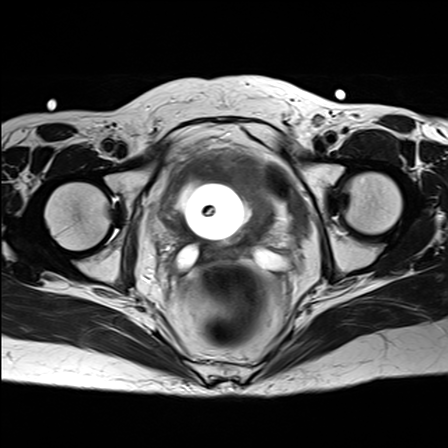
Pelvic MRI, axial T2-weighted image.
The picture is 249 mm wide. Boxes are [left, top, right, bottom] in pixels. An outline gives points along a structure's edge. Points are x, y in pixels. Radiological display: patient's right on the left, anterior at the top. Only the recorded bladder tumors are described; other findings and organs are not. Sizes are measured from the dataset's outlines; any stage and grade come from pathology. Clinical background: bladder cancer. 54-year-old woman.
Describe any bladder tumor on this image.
A bladder tumor is seen; it measures 4.5 x 4.0 cm on this slice. It is larger on other slices.
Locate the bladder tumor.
Outline 214,167 231,167 244,172 275,205 275,217 266,226 233,244 219,241 237,230 247,213 247,206 235,192 219,184 209,174.